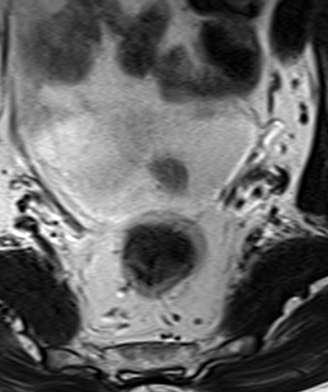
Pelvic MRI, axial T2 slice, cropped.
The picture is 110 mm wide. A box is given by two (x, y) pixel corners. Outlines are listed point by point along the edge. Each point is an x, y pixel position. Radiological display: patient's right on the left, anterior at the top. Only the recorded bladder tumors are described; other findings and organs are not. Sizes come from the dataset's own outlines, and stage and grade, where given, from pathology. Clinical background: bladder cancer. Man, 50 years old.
A tumor measures 2.0 x 1.4 cm in this plane.
[{"name": "tumor", "at": "outline (152, 154) (159, 154) (161, 157) (176, 155) (185, 161) (189, 180) (187, 191) (191, 195) (176, 196) (165, 189) (157, 191) (157, 183) (146, 170) (146, 163)"}]
Pathology recorded a low-grade, non-muscle-invasive tumor (pTa).